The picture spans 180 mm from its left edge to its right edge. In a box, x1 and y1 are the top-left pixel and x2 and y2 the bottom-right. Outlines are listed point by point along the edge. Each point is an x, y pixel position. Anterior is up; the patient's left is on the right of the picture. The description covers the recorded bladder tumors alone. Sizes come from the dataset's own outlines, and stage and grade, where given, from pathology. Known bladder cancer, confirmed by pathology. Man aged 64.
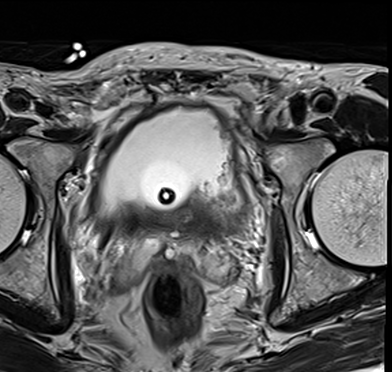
Pelvic MRI, axial T2 slice, cropped.
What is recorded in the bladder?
A tumor to the patient's left of the midline measures 40 x 26 mm in this plane. This slice lies below its largest section.
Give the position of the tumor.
Box x1=191 y1=146 x2=246 y2=232.